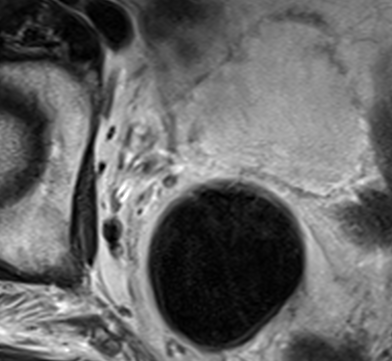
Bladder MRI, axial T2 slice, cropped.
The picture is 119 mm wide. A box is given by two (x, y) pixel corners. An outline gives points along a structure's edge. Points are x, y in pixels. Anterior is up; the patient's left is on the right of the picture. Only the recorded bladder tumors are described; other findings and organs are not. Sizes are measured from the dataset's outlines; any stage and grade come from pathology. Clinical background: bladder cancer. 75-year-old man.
A bladder tumor is seen on the patient's right; it measures 7 x 6 mm on this slice. It is larger on other slices.
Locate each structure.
The bladder tumor occupies box (187, 121)-(206, 141).